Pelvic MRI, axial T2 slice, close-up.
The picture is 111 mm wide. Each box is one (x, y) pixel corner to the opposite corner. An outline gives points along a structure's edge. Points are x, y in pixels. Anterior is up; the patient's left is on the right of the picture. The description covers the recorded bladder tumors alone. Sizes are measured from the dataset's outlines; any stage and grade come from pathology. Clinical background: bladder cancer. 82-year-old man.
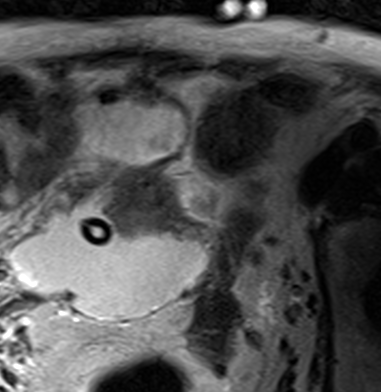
There is a bladder tumor, 35 x 26 mm on this image.
[{"name": "bladder tumor", "at": "outline 161,159 183,208 196,221 211,223 217,241 185,238 168,232 144,232 127,238 118,232 108,215 114,181 127,168 148,168"}]
Pathology: muscle-invasive bladder cancer, pT2, high grade.